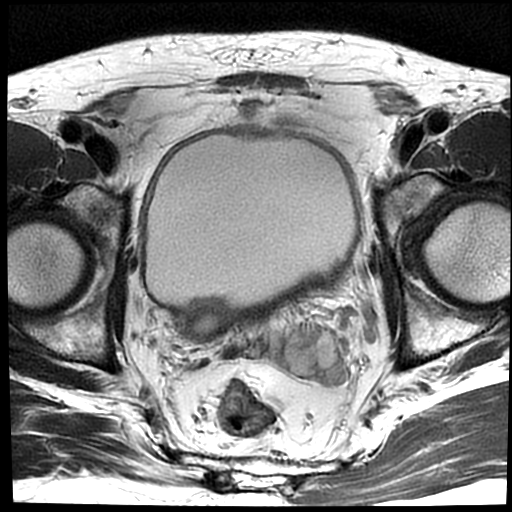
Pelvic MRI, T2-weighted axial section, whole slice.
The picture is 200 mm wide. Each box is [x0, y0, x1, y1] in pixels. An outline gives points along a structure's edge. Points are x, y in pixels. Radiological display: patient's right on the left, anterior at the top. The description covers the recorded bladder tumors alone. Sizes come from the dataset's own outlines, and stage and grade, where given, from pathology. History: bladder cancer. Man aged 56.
A bladder tumor is seen on the patient's right; it measures 1.5 x 0.7 cm on this slice. This slice lies below its largest section.
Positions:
- Bladder tumor: box [189, 298, 226, 310]